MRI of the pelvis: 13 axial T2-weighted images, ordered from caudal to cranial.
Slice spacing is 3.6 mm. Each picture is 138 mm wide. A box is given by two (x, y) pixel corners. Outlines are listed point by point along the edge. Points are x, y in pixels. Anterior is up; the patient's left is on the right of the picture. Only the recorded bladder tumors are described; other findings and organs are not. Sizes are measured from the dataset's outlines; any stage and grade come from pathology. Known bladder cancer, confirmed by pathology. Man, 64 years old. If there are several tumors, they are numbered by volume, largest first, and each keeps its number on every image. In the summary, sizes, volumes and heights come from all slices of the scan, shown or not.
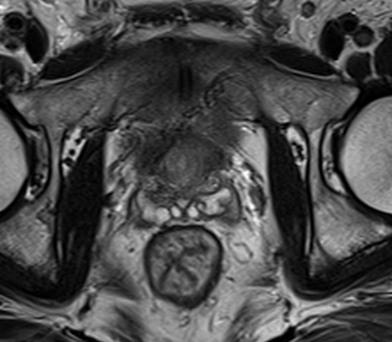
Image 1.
This image lies below the recorded tumors.
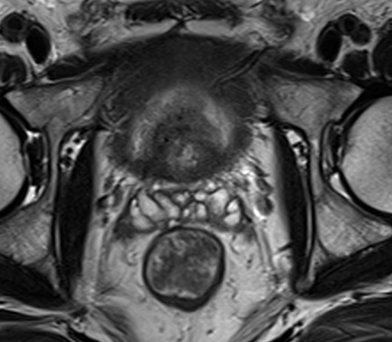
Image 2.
Tumor 1 at outline (181, 89) (195, 89) (201, 93) (206, 103) (202, 114) (192, 107) (186, 107) (183, 112) (169, 114) (151, 135) (153, 155) (142, 155) (140, 144) (144, 142) (137, 132) (140, 124) (139, 114) (149, 101) (158, 101) (162, 108) (171, 105) (176, 93): 31 x 18 mm, larger on other slices.
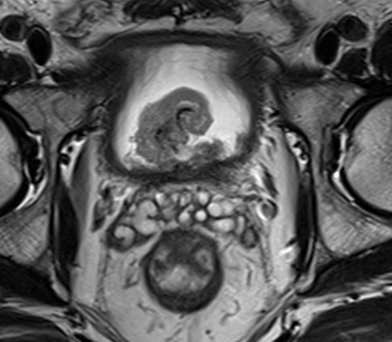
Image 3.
Tumor 1 at box (121, 87)-(224, 171): 38 x 32 mm.
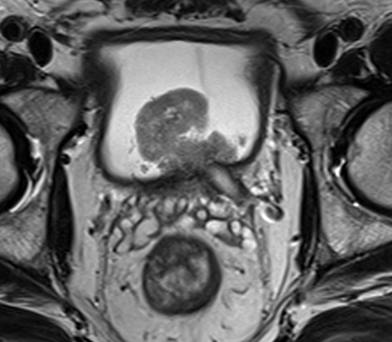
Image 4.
Tumor 1 at box (128, 87)-(245, 187): 42 x 37 mm.
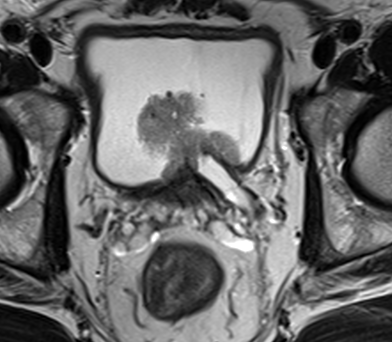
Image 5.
Tumor 1 at box (133, 90)-(249, 199): 44 x 42 mm.
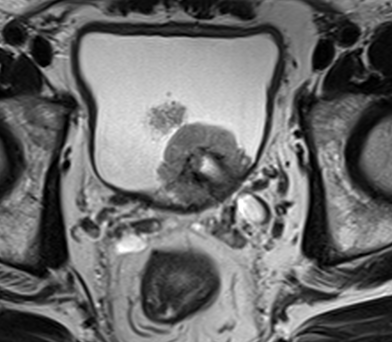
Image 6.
Two tumor areas are recorded; sizes are in this plane. Tumor 1 (larger area) at box (138, 99)-(251, 206): 43 x 36 mm. Tumor 1 (smaller area) at box (165, 90)-(171, 96): 3 x 2 mm.
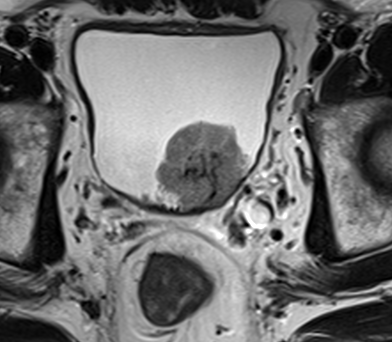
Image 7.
Two tumor areas are recorded; sizes are in this plane. Tumor 1 (larger area) at box (156, 121)-(251, 210): 37 x 31 mm. Tumor 1 (smaller area) at outline (142, 192) (147, 192) (147, 195) (149, 197) (153, 197) (155, 195) (158, 195) (163, 201) (160, 204) (158, 202) (156, 202) (156, 197) (155, 195) (153, 197) (153, 199) (151, 199) (149, 201) (140, 201) (140, 197) (142, 195): 9 x 4 mm.
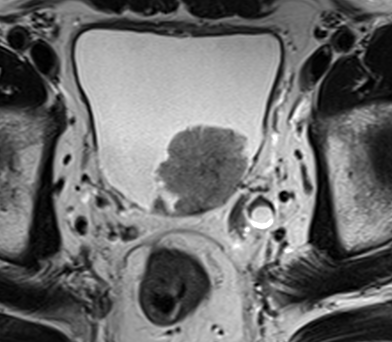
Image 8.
There are two recorded tumor areas on this image, sized in this plane. Tumor 1 (larger area) at box (152, 122)-(247, 213): 37 x 31 mm. Tumor 1 (smaller area) at box (151, 195)-(171, 215): 8 x 7 mm.
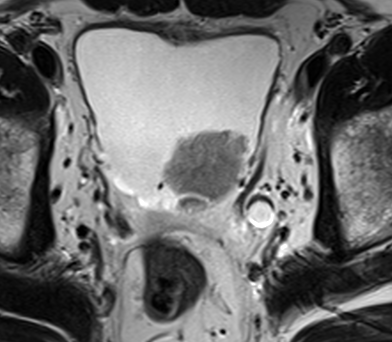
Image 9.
Tumor 1 at box (154, 128)-(251, 210): 38 x 28 mm.
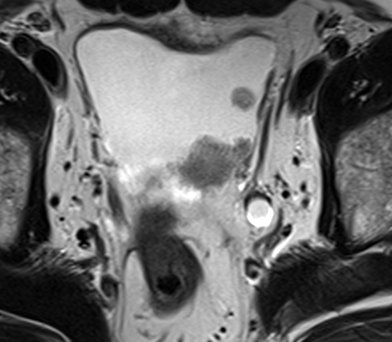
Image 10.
There are three recorded tumor areas on this image, sized in this plane. Tumor 1 (larger area) at box (165, 135)-(256, 190): 35 x 21 mm, larger on other slices. Tumor 1 (smaller area) at box (230, 87)-(256, 111): 10 x 8 mm to the patient's left of the midline. Tumor 2 at box (227, 87)-(258, 109): 12 x 9 mm to the patient's left of the midline. The recorded areas partly overlap.
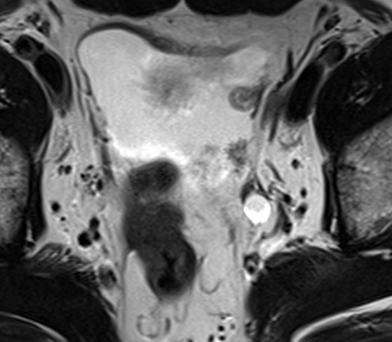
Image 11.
Three tumor areas are recorded; sizes are in this plane. Tumor 1 (larger area) at box (229, 76)-(267, 111): 17 x 11 mm to the patient's left of the midline, largest section on another slice. Tumor 1 (smaller area) at box (223, 138)-(247, 176): 14 x 9 mm to the patient's left of the midline. Tumor 2 at box (227, 78)-(263, 111): 15 x 9 mm on the patient's left. Some of the recorded areas overlap.
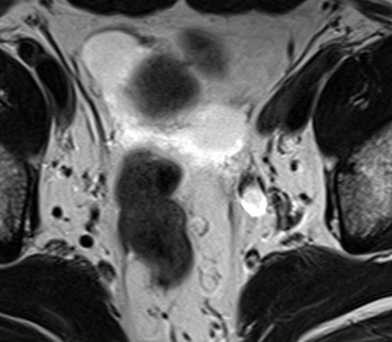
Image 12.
Tumor 1 at box (229, 97)-(263, 121): 14 x 12 mm on the patient's left, larger on other slices.
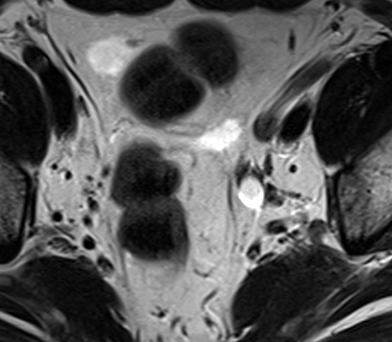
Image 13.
The slice passes just above the recorded tumors.
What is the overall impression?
Two bladder tumors are recorded. Tumor 1: 44 x 42 x 40 mm, about 24 mL; largest cross-section at or near image 5. Tumor 2: 15 x 9 mm on the patient's left; largest cross-section at or near image 11. Each is recorded as non-muscle-invasive (pTa), high grade.